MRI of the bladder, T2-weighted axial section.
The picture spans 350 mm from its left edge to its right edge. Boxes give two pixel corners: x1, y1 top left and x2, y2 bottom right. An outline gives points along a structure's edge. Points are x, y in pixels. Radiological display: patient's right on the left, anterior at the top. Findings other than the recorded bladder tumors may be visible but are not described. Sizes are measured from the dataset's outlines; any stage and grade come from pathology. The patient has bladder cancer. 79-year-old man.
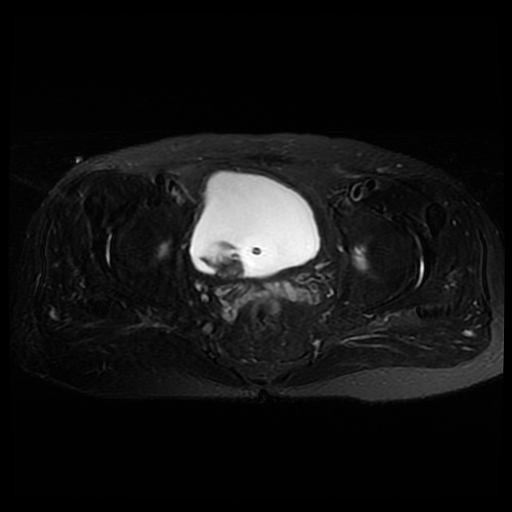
Three tumor areas are recorded; sizes are in this plane. Area 1: 31 x 16 mm, below its largest section. Area 2: 10 x 4 mm. Area 3: 6 x 2 mm.
Tumor area 1 lies at outline 223,257 227,257 232,260 241,262 240,265 242,267 242,270 240,273 242,275 238,279 228,280 221,278 215,274 216,270 219,268 218,267 210,266 201,259 201,258 206,258 215,265 216,260 219,260 222,262.
Tumor area 2 is seen at outline 220,241 222,241 232,247 224,247 219,243.
Tumor area 3 lies at box x1=230 y1=255 x2=237 y2=256.